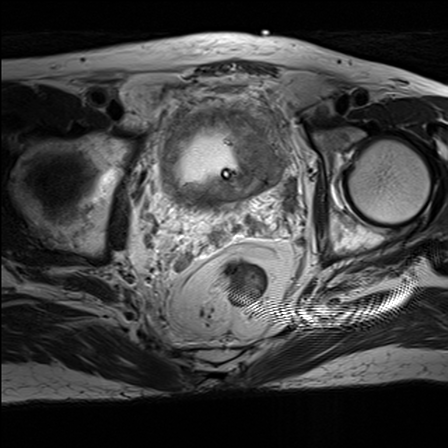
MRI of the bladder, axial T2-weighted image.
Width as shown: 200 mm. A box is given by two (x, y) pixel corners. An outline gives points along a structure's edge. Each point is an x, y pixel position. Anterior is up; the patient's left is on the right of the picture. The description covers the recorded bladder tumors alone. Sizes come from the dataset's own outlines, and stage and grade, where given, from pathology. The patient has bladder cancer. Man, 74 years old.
Findings: A bladder tumor on the patient's left measures 25 x 16 mm in this plane.
Structures:
- Bladder tumor: outline (244, 137) (258, 137) (276, 150) (282, 168) (272, 182) (258, 177) (235, 160) (233, 144)
Pathology: muscle-invasive bladder cancer, pT4, high grade.